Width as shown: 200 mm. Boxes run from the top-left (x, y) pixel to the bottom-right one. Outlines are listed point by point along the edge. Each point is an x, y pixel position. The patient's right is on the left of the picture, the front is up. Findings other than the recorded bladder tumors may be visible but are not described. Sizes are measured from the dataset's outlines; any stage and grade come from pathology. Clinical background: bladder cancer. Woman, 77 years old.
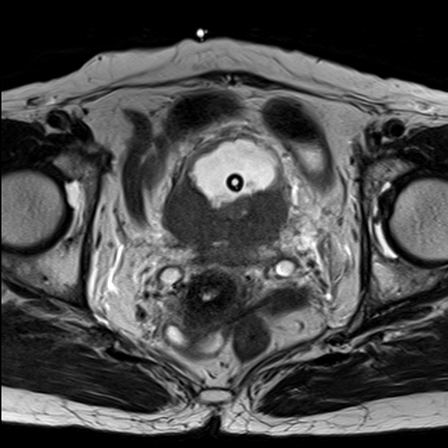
MRI of the pelvis, axial T2 slice, whole slice.
A bladder tumor is seen; it measures 6.1 x 5.5 cm on this slice.
The bladder tumor lies at box (162, 162) to (292, 266).
Pathology: muscle-invasive bladder cancer, pT4, high grade.